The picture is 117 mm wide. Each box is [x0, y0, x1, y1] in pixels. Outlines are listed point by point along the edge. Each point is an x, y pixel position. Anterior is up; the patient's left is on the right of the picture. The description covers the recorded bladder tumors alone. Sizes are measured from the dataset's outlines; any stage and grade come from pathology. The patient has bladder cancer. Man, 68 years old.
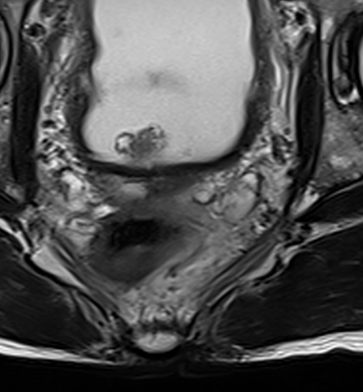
Pelvic MRI, axial T2 slice.
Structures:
- Mass: box [114, 124, 169, 163]
A mass is seen; it measures 18 x 12 mm on this slice.
Recorded pathology: non-muscle-invasive, Ta.